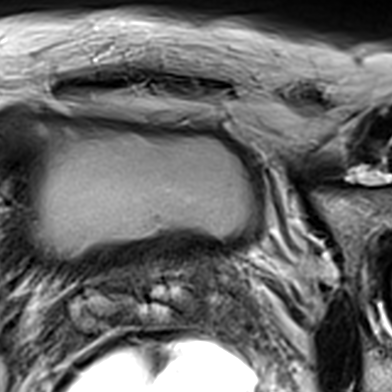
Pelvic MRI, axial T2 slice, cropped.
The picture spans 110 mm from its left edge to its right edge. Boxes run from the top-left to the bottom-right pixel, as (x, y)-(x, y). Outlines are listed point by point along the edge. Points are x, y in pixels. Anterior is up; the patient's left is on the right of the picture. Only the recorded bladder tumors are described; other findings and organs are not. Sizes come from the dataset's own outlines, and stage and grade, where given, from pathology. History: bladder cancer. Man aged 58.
A bladder tumor is seen; it measures 4 x 3 mm on this slice. It is larger on other slices.
The bladder tumor occupies box (152, 211)-(161, 222).